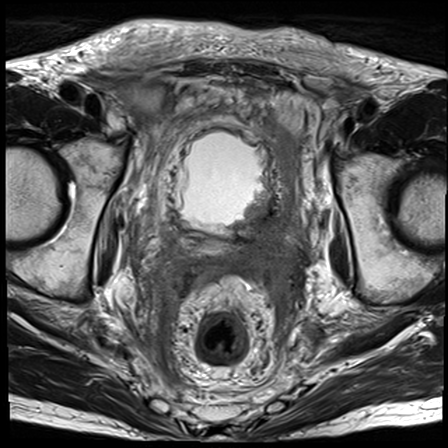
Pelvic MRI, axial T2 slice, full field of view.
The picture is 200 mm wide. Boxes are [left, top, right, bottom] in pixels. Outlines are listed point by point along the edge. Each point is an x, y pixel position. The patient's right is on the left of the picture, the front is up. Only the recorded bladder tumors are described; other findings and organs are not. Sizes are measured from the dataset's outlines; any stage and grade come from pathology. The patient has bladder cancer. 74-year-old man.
A bladder mass measures 27 x 11 mm in this plane.
[{"name": "bladder mass", "at": "outline 263,182 268,184 272,192 272,198 265,214 256,224 248,228 230,228 233,221 241,220 244,217 244,203 252,198 255,191 259,189"}]
Pathology: muscle-invasive bladder cancer, pT4, high grade.